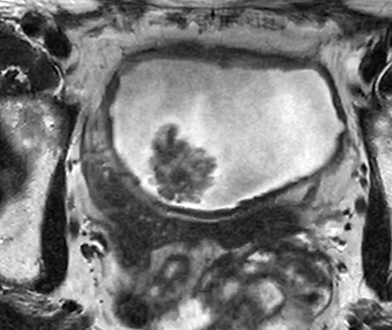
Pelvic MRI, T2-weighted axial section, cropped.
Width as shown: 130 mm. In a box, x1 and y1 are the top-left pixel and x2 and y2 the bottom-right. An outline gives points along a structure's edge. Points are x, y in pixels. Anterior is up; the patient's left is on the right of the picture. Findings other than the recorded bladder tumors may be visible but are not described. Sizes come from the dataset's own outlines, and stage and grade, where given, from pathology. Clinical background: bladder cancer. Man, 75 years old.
The bladder mass occupies box x1=148 y1=122 x2=217 y2=201.
A bladder mass measures 2.8 x 2.3 cm in this plane.
On pathology this was muscle-invasive (T3, invading perivesical tissue) and high grade.